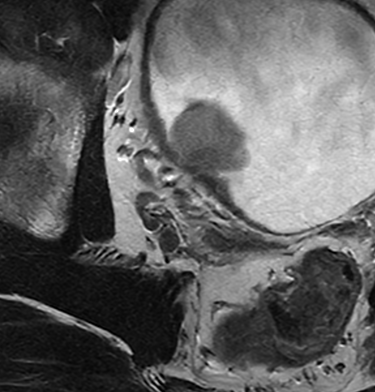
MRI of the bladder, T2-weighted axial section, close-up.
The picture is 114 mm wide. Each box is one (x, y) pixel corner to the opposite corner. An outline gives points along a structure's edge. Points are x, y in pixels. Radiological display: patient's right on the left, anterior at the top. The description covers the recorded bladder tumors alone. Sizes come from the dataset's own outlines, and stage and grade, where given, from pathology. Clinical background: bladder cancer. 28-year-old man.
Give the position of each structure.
Bladder tumor: outline 200,99 218,102 236,114 244,127 251,157 243,170 226,175 235,188 232,200 226,198 200,174 188,170 170,148 168,128 174,115 184,105.
A bladder tumor to the patient's right of the midline measures 3.3 x 2.4 cm in this plane.
Recorded pathology: muscle-invasive, T2.